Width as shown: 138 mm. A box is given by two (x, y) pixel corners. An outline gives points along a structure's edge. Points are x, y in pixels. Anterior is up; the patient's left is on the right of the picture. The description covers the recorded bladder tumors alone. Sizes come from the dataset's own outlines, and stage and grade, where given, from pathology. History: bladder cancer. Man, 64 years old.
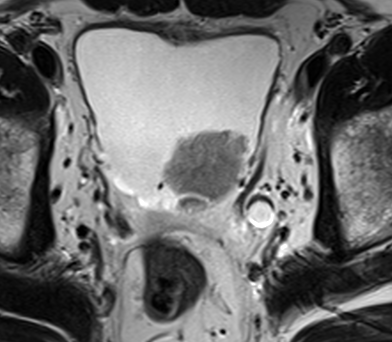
Bladder MRI, axial T2 slice, magnified view.
Tumor: outline (210, 128) (238, 128) (249, 139) (249, 149) (240, 156) (245, 174) (224, 199) (210, 199) (206, 208) (176, 210) (171, 188) (165, 183) (162, 188) (155, 185) (178, 137).
There is a tumor, 38 x 28 mm on this image.
Pathology recorded a high-grade, non-muscle-invasive tumor (pTa).